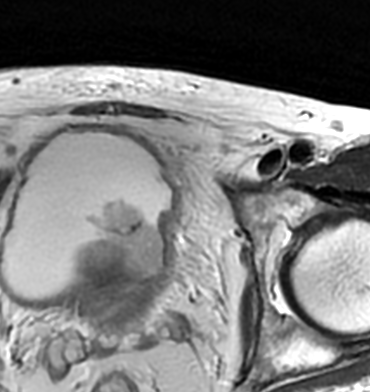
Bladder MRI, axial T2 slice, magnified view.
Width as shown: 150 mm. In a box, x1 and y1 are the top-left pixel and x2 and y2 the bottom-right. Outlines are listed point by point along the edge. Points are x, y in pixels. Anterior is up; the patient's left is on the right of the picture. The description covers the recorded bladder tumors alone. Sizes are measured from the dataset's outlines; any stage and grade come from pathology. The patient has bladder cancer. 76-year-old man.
There is a tumor, 3.8 x 3.2 cm on this image. This slice lies below its largest section.
The tumor is seen at outline 113,201 129,205 160,236 160,212 168,210 172,214 174,245 160,262 155,274 146,279 130,278 120,243 108,231 92,227 85,222 87,215 97,214 103,207.